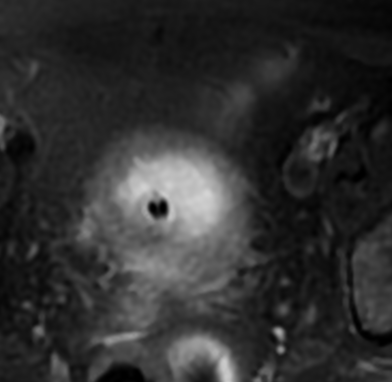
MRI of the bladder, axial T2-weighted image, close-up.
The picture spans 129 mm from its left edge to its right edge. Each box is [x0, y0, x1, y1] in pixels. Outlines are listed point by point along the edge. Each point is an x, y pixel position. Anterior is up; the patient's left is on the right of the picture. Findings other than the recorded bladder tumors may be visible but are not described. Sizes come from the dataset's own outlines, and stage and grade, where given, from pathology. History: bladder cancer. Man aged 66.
A bladder tumor to the patient's left of the midline measures 30 x 16 mm in this plane. Its largest section is on another slice.
[{"name": "bladder tumor", "at": "box [184, 201, 249, 279]"}]